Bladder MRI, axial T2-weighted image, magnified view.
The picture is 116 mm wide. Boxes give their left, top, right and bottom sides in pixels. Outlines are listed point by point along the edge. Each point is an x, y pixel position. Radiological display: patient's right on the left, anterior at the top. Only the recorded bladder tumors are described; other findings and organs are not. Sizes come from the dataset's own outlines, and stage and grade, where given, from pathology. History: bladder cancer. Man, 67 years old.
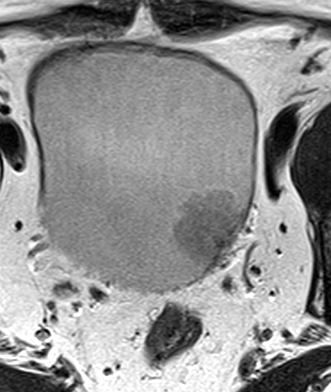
The mass is seen at outline (200, 191) (230, 191) (242, 212) (239, 224) (212, 262) (194, 260) (175, 237) (178, 205).
A mass to the patient's left of the midline measures 28 x 23 mm in this plane.
Pathology: non-muscle-invasive bladder cancer, pTa, high grade.